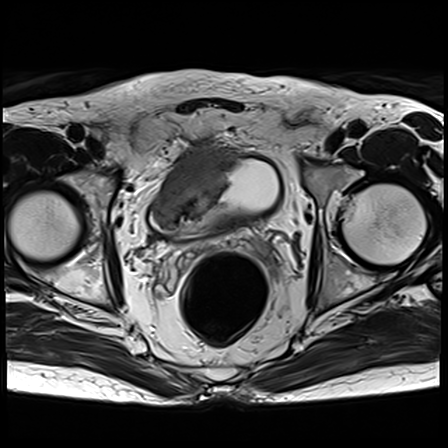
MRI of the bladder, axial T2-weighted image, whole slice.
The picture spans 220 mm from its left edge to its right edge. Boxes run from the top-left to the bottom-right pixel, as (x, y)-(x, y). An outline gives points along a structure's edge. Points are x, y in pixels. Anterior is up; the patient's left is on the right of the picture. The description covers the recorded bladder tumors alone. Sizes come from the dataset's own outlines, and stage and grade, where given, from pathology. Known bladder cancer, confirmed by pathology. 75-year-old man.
There is a tumor, 59 x 32 mm on this image.
Tumor: outline (192, 142) (226, 144) (240, 150) (242, 156) (238, 165) (228, 171) (230, 182) (200, 219) (154, 230) (150, 223) (151, 209) (175, 163).
On pathology this was muscle-invasive (T3, invading perivesical tissue) and high grade.